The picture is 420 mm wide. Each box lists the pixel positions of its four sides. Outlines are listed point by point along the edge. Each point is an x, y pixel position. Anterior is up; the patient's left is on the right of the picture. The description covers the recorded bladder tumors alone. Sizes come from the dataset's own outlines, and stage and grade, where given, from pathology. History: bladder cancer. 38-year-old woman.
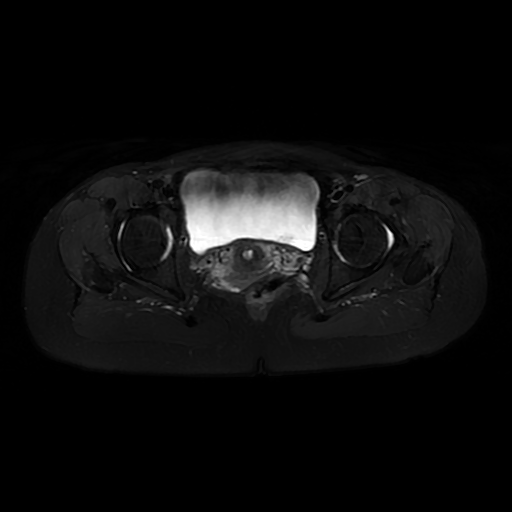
Bladder MRI, T2-weighted axial section.
Findings: A bladder mass to the patient's left of the midline measures 1.4 x 0.8 cm in this plane. This slice lies above its largest section.
Positions:
- Bladder mass: box left=277, top=235, right=293, bottom=242